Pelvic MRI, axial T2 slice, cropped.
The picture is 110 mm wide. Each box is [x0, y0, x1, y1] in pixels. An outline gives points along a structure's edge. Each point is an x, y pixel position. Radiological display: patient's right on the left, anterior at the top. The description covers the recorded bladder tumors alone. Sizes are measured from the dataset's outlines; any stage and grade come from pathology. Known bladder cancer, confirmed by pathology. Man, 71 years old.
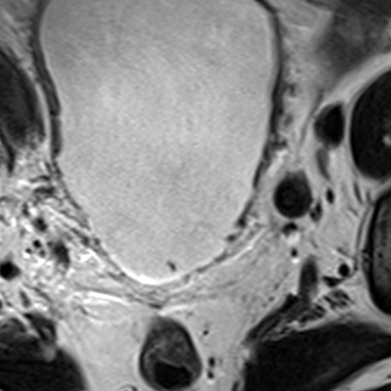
A bladder tumor measures 5 x 3 mm in this plane. Its largest section is on another slice.
Bladder tumor: box [167, 258, 177, 271].